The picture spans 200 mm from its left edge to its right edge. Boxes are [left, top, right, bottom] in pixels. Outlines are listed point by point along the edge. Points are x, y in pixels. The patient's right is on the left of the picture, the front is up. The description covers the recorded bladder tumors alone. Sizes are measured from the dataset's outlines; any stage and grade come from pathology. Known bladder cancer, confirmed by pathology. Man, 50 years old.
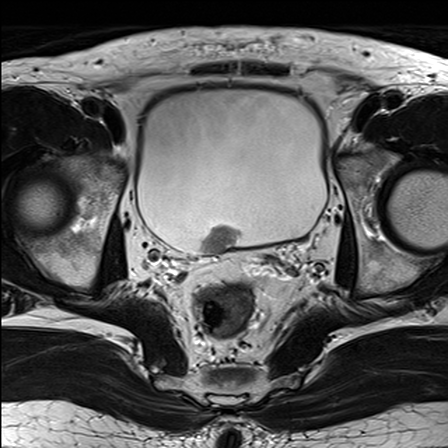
Pelvic MRI, axial T2-weighted image, whole slice.
A mass measures 20 x 13 mm in this plane.
[{"name": "mass", "at": "outline 221,223 227,223 240,230 234,244 216,254 202,252 199,248 200,240 210,233 212,226 214,227"}]
Recorded pathology: non-muscle-invasive, Ta.